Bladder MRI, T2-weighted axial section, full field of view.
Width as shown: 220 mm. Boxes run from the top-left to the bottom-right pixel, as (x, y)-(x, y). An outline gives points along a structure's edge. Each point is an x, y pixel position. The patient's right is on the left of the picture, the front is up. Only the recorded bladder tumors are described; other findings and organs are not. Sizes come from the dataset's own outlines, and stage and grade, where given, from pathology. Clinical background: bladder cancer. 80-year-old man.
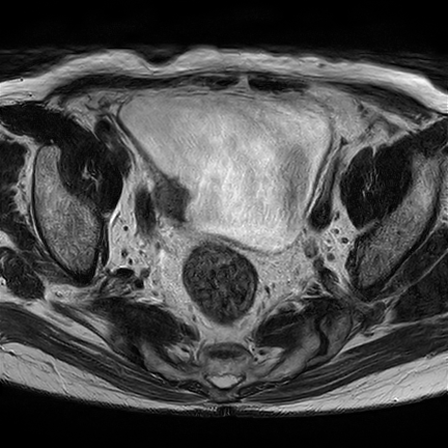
A bladder mass on the patient's right measures 30 x 18 mm in this plane.
The bladder mass occupies outline (157, 171) (176, 176) (192, 196) (183, 209) (185, 224) (180, 227) (169, 221) (155, 201) (155, 173).
On pathology this was muscle-invasive (T3, invading perivesical tissue) and high grade.